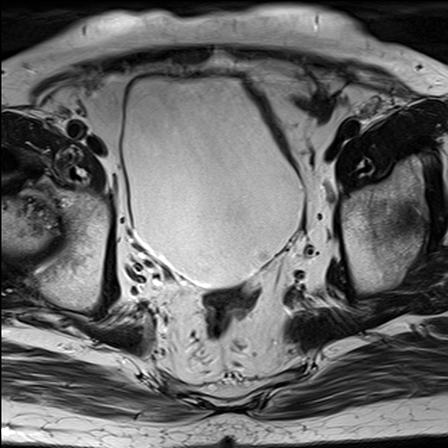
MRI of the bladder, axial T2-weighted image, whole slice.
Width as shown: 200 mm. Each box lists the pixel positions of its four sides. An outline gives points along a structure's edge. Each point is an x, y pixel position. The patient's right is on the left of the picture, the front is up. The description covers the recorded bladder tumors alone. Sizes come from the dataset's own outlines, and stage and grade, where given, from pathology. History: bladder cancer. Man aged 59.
Findings: A tumor is seen to the patient's left of the midline; it measures 6 x 5 mm on this slice. This slice lies above its largest section.
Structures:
- Tumor: box left=259, top=252, right=269, bottom=262